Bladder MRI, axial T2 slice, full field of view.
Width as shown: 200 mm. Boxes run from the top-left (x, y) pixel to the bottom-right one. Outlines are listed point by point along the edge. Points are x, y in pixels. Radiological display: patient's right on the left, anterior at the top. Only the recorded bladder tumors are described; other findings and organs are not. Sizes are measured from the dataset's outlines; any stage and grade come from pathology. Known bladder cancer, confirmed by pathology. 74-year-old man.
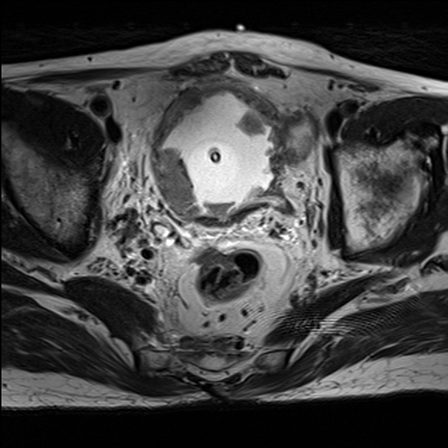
Three tumor areas are recorded; sizes are in this plane. Area 1: 46 x 25 mm. Area 2: 13 x 11 mm. Area 3: 15 x 5 mm.
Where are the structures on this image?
Tumor area 1 occupies outline 170,147 177,147 181,151 182,165 188,174 199,209 202,212 210,210 202,206 205,200 220,206 233,202 234,206 228,209 237,210 234,216 224,223 216,219 186,220 168,207 156,178 154,156 156,151.
Tumor area 2 lies at box (237, 111) to (262, 135).
Tumor area 3 occupies outline 254,186 261,186 262,188 261,193 256,198 237,207 237,205 242,198.
Each is recorded as non-muscle-invasive (pT1), high grade.